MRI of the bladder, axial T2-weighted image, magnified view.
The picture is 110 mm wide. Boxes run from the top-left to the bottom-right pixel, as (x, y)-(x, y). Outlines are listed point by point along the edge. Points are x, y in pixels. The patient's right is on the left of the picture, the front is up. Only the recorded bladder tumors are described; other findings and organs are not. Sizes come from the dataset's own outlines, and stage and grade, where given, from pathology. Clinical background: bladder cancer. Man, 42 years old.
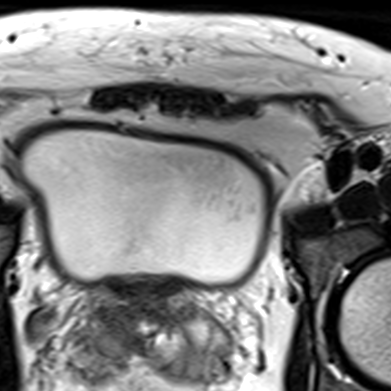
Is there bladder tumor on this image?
There is a bladder mass to the patient's left of the midline, 16 x 14 mm on this image.
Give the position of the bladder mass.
Box (205, 178)-(257, 222).
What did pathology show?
On pathology this was non-muscle-invasive (Ta, non-invasive papillary carcinoma) and low grade.